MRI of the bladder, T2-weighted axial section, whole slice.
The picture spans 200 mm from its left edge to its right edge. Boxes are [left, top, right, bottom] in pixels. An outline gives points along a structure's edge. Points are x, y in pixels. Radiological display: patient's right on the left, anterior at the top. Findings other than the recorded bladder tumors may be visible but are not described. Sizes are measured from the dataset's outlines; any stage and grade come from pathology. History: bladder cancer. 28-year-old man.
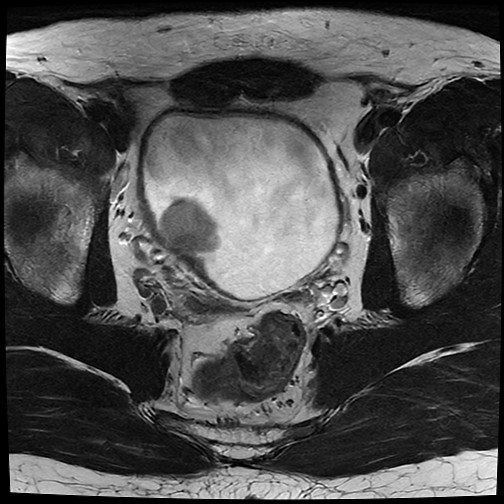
The bladder mass lies at outline 182,197 196,199 210,208 216,218 221,241 215,251 202,255 209,265 207,274 202,273 182,254 173,251 159,234 158,219 162,209 170,201.
A bladder mass to the patient's right of the midline measures 33 x 24 mm in this plane.
On pathology this was muscle-invasive (T2, invading muscle) and high grade.